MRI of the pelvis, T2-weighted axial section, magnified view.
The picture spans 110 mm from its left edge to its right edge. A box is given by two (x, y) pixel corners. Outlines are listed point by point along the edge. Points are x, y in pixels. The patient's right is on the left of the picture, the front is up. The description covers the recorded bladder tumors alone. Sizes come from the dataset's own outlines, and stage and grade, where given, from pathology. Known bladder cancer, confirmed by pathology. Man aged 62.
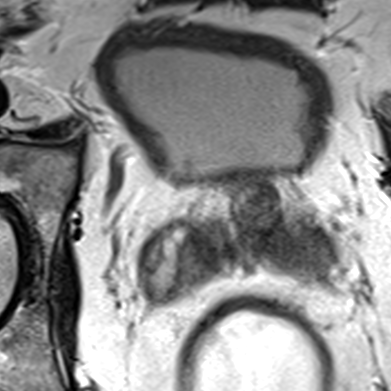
A bladder tumor measures 7 x 5 mm in this plane.
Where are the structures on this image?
The bladder tumor lies at box (180, 156)-(199, 179).
Pathology recorded a low-grade, non-muscle-invasive tumor (pTa).